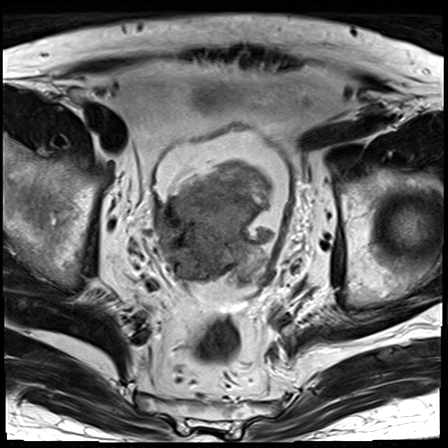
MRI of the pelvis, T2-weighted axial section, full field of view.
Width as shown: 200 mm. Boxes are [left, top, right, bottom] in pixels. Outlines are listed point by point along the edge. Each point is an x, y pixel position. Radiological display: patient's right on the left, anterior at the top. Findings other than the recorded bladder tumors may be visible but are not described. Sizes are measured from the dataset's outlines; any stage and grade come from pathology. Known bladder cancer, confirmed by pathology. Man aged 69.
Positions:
- Mass: box [153, 160, 275, 286]
There is a mass, 61 x 54 mm on this image.
Pathology result: pT2, invading muscle; high grade.